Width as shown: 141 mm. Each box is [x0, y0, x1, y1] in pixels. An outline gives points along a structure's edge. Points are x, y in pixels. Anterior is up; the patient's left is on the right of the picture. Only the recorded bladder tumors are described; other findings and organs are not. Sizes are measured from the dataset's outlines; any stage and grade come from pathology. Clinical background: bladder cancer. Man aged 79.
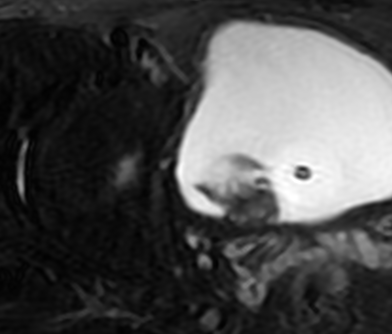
Bladder MRI, axial T2 slice.
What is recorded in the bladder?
Three tumor areas are recorded; sizes are in this plane. Area 1: 3.1 x 1.6 cm, larger on other slices. Area 2: 1.0 x 0.4 cm. Area 3: 6 x 2 mm.
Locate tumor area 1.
Outline 240,185 247,185 257,190 274,194 272,200 276,203 276,209 272,215 276,219 268,226 249,228 236,224 224,217 226,209 232,205 230,203 215,202 198,188 198,186 207,186 224,200 226,190 232,190 238,194.
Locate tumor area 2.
Outline 234,154 238,154 257,166 241,166 232,158.
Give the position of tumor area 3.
Box [252, 180, 267, 183].